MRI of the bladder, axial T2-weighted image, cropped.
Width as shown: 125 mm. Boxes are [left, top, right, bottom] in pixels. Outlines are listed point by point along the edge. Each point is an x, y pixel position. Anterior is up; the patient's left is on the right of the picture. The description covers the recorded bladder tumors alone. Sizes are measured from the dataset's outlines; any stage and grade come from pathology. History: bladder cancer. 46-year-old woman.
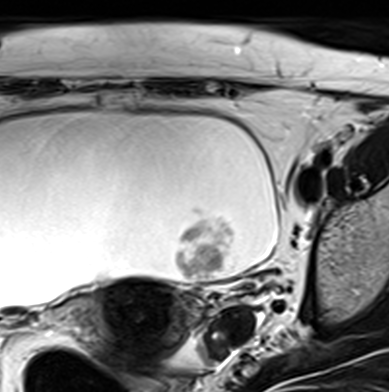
Findings: A bladder mass on the patient's left measures 25 x 19 mm in this plane. This slice lies above its largest section.
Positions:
- Bladder mass: box [175, 206, 236, 281]